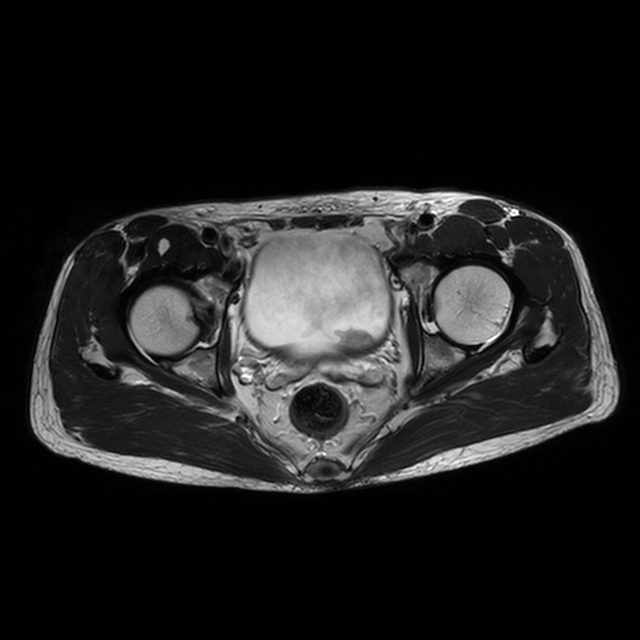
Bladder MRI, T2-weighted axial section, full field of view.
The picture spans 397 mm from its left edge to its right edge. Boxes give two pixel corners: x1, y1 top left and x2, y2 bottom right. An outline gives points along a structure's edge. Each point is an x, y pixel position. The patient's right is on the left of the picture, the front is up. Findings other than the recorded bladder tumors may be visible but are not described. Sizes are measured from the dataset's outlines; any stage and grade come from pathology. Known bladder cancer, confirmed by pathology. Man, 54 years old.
A tumor on the patient's left measures 26 x 16 mm in this plane.
Tumor: box x1=333 y1=328 x2=373 y2=352.
Pathology recorded a low-grade, non-muscle-invasive tumor (pTa).